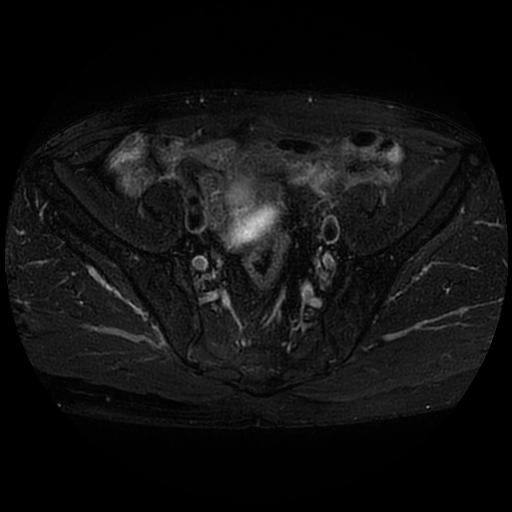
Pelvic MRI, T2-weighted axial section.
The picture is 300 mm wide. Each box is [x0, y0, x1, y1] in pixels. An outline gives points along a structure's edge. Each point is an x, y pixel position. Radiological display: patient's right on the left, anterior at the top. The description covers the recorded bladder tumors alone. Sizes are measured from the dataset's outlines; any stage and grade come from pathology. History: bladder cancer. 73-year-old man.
A mass is seen; it measures 21 x 19 mm on this slice. This slice lies above its largest section.
Structures:
- Mass: outline 233,181 249,185 252,188 251,198 253,206 243,205 243,211 229,213 225,206 225,193 235,182